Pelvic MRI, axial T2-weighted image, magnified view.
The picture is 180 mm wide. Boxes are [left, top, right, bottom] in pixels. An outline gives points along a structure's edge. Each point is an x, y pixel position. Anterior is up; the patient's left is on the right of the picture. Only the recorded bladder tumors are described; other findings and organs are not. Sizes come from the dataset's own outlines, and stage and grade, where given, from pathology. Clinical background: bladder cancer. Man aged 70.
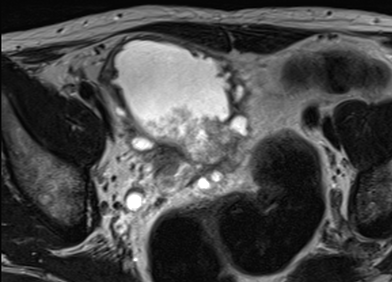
Findings: A mass measures 5.1 x 4.3 cm in this plane. It is larger on other slices.
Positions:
- Mass: outline 179,102 197,114 213,114 241,136 232,151 204,163 177,192 160,192 158,177 177,170 181,151 173,144 155,143 133,114 156,113